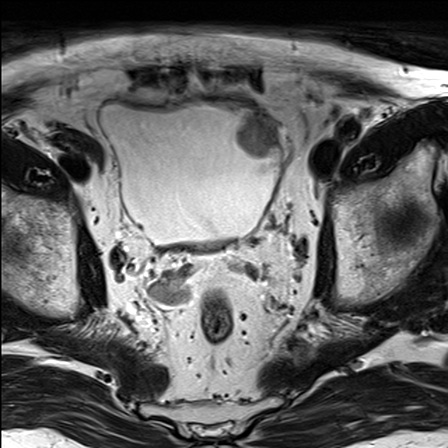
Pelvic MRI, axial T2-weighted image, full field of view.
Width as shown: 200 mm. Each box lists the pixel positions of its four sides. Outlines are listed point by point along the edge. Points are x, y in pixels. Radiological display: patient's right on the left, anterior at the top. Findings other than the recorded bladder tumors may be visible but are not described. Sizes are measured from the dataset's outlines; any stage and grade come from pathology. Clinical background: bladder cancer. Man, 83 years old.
There are three recorded tumor areas on this image, sized in this plane. Area 1: 2.8 x 1.9 cm to the patient's left of the midline. Area 2: 10 x 6 mm on the patient's left, larger on other slices. Area 3: 4 x 3 mm, larger on other slices.
Tumor area 1 lies at box left=232, top=111, right=283, bottom=161.
Tumor area 2 lies at box left=259, top=158, right=279, bottom=173.
Tumor area 3: box left=231, top=109, right=240, bottom=115.